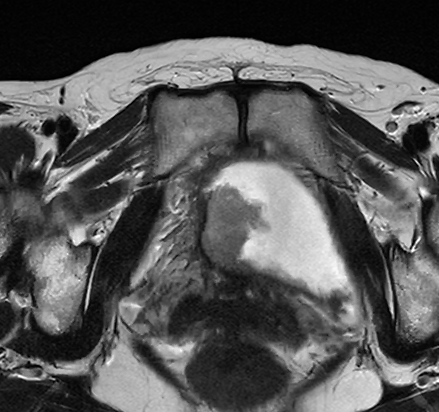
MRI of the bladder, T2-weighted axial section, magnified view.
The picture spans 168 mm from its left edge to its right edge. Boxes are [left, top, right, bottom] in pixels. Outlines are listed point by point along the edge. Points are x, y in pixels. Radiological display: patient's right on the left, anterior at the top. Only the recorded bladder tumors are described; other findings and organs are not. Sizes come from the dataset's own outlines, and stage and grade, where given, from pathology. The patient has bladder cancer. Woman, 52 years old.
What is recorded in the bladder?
A bladder tumor measures 37 x 30 mm in this plane. This slice lies below its largest section.
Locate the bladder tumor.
Outline 216,183 249,190 262,200 270,227 264,232 250,232 241,249 241,256 255,266 252,272 221,272 202,253 200,237 206,198.